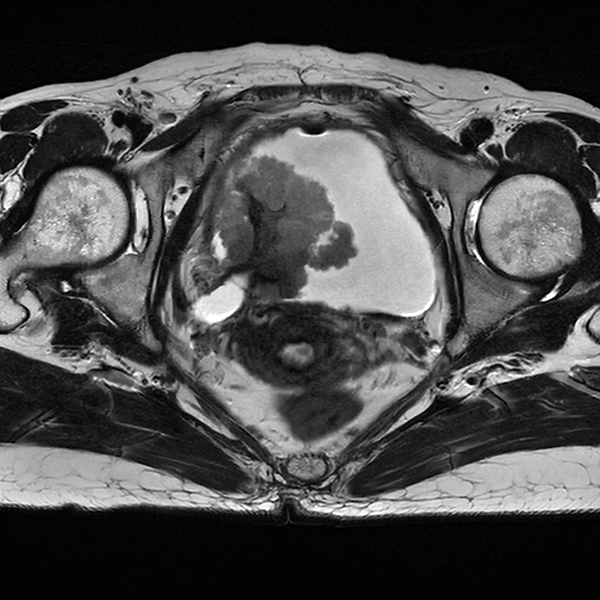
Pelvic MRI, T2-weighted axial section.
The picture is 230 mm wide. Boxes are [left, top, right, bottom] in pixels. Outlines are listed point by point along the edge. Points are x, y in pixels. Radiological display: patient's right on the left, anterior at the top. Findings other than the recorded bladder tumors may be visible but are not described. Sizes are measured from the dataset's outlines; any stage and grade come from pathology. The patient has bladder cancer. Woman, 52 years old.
The bladder mass is seen at outline 250,155 277,157 318,181 336,215 353,225 359,246 353,262 329,269 309,266 307,288 275,299 251,299 217,264 226,241 216,214 236,164.
There is a bladder mass, 5.9 x 5.2 cm on this image.
On pathology this was muscle-invasive (T2, invading muscle) and high grade.